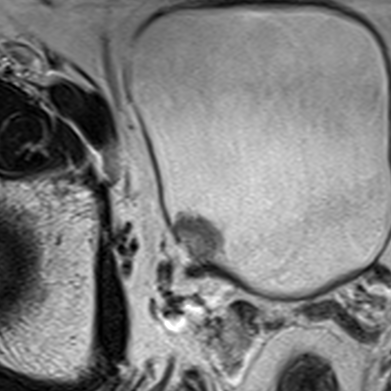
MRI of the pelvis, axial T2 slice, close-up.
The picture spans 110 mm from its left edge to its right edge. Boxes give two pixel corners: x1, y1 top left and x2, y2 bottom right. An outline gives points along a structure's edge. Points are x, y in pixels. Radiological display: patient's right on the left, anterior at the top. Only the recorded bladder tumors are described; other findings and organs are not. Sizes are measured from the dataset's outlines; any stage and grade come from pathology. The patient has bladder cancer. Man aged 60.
On this image:
- Tumor: outline 177,208 203,214 221,226 223,255 217,261 201,261 183,241 174,226
There is a tumor on the patient's right, 19 x 12 mm on this image.
Recorded pathology: non-muscle-invasive, Ta.